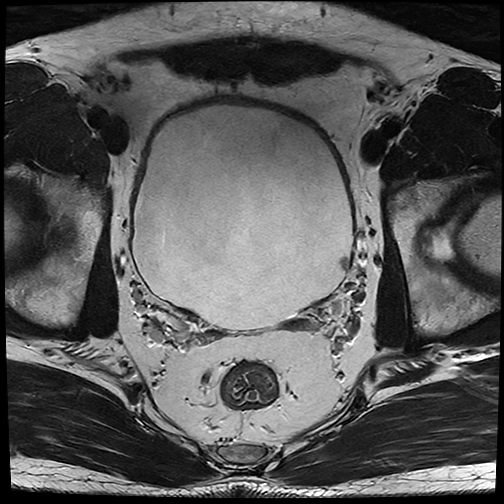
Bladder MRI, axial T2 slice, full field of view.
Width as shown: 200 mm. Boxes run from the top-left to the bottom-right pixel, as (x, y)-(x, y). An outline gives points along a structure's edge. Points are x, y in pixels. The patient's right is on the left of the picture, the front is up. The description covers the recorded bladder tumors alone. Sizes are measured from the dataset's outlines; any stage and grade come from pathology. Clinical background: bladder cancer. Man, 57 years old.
A bladder mass is seen to the patient's left of the midline; it measures 6 x 4 mm on this slice. This slice lies above its largest section.
The bladder mass occupies box (339, 256)-(348, 269).